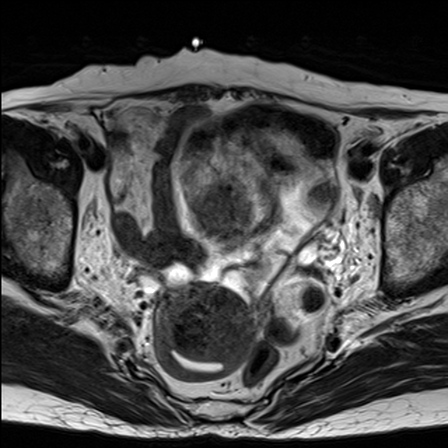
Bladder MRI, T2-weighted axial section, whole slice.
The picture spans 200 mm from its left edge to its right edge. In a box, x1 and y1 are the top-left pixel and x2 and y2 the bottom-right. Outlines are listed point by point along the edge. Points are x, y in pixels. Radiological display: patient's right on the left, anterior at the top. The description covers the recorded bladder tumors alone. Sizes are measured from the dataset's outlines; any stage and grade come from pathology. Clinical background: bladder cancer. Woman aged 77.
[{"name": "bladder tumor", "at": "outline 210,184 233,185 252,212 245,234 223,245 206,240 191,224 184,206"}]
A bladder tumor measures 32 x 28 mm in this plane. It is larger on other slices.